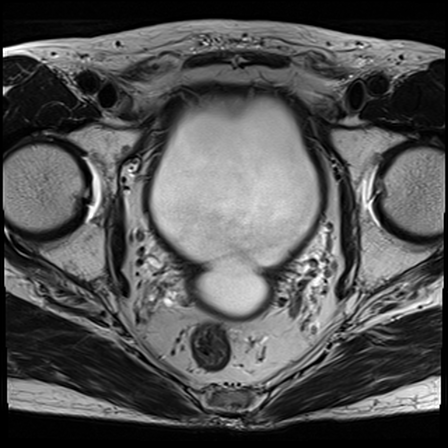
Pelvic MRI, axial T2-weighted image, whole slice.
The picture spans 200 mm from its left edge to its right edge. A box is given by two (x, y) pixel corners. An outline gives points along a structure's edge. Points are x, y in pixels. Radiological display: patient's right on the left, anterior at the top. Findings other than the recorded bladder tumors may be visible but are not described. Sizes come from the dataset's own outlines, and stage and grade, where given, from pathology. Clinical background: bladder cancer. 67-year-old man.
A tumor is seen on the patient's left; it measures 10 x 9 mm on this slice. This slice lies below its largest section.
The tumor lies at box (258, 266)-(275, 283).